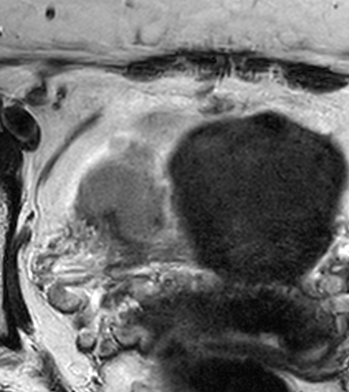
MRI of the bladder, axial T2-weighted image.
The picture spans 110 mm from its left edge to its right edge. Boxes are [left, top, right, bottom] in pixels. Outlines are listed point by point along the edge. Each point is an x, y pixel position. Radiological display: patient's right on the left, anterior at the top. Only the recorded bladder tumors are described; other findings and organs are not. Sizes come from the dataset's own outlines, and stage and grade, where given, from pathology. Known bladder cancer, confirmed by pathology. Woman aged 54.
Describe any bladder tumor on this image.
There is a bladder tumor on the patient's right, 33 x 28 mm on this image.
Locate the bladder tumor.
Box [76, 140, 163, 242].
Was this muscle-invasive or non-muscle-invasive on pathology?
Pathology result: pT2, invading muscle; high grade.